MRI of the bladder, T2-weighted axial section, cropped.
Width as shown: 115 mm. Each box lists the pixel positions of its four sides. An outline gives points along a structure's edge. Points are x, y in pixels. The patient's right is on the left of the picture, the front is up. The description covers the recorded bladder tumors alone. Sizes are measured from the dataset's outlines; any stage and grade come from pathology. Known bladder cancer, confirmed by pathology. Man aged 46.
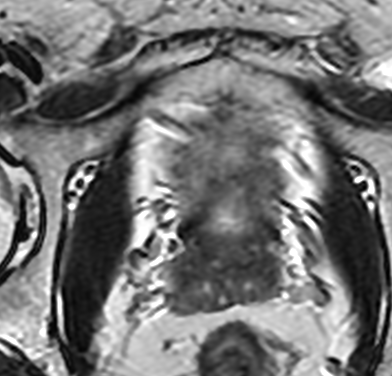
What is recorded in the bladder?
A mass measures 27 x 16 mm in this plane.
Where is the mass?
Box left=225, top=139, right=281, bottom=226.
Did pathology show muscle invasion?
Pathology recorded a high-grade, muscle-invasive tumor (pT4).